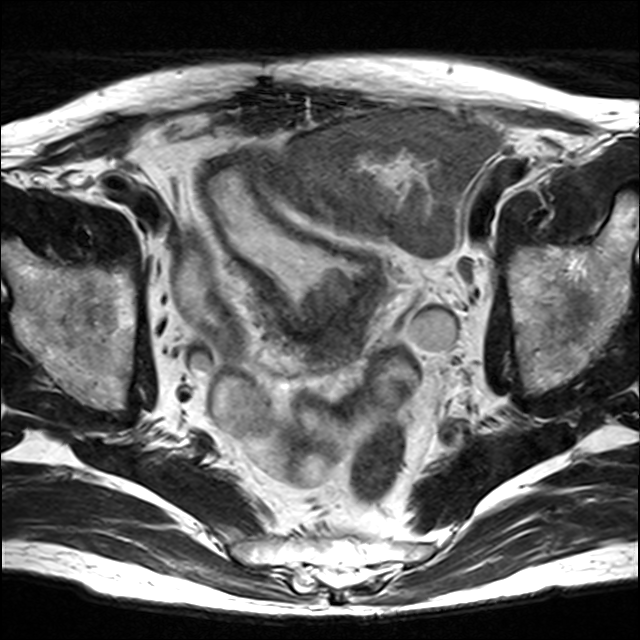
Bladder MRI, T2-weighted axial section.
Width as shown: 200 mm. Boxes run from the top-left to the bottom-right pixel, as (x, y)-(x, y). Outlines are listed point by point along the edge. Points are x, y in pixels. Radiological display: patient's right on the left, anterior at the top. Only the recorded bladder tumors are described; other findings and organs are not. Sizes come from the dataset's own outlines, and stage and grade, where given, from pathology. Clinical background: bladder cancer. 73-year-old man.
A bladder tumor measures 2.9 x 2.4 cm in this plane. It is larger on other slices.
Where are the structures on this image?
The bladder tumor lies at box (304, 267)-(381, 355).